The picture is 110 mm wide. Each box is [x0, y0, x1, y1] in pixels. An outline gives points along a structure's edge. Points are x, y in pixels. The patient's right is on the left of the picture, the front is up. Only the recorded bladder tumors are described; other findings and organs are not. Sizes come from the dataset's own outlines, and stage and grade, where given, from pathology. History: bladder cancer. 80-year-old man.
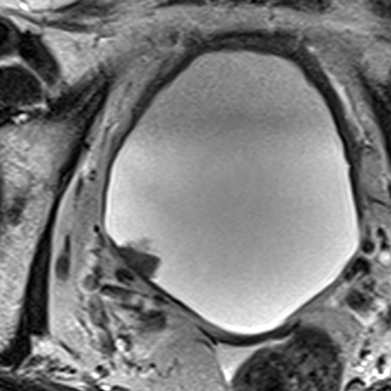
Bladder MRI, axial T2-weighted image.
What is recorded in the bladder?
There is a bladder mass to the patient's right of the midline, 13 x 8 mm on this image.
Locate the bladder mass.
Box [120, 238, 159, 275].
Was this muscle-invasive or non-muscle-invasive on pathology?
Pathology result: pT2, invading muscle; low grade.